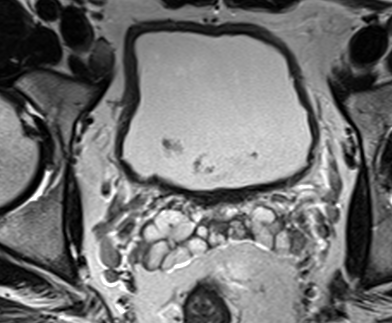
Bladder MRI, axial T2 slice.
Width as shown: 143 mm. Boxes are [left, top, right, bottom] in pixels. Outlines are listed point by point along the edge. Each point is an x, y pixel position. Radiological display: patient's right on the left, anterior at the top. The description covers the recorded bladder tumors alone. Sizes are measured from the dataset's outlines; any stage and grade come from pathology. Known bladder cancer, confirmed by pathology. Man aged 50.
[{"name": "tumor area 1", "at": "box [163, 139, 181, 159]"}, {"name": "tumor area 2", "at": "box [192, 153, 214, 172]"}, {"name": "tumor area 3", "at": "box [249, 151, 257, 159]"}]
Three tumor areas are recorded; sizes are in this plane. Area 1: 9 x 8 mm to the patient's right of the midline, larger on other slices. Area 2: 9 x 8 mm. Area 3: 3 x 3 mm.